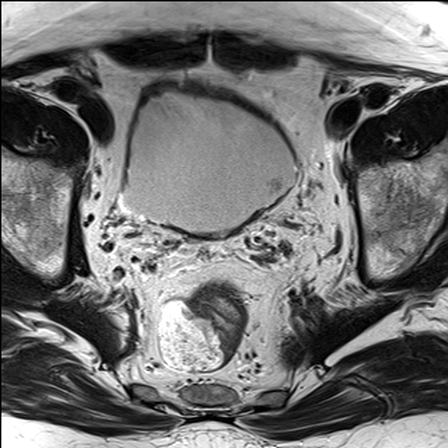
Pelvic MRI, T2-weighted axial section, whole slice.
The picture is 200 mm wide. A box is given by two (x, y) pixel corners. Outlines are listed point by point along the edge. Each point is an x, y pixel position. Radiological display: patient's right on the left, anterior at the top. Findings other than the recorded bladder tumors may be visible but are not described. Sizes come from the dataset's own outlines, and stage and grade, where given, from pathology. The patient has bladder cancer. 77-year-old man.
A bladder mass is seen on the patient's left; it measures 1.1 x 0.8 cm on this slice.
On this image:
- Bladder mass: box (266, 174)-(282, 195)
Recorded pathology: non-muscle-invasive, Ta.